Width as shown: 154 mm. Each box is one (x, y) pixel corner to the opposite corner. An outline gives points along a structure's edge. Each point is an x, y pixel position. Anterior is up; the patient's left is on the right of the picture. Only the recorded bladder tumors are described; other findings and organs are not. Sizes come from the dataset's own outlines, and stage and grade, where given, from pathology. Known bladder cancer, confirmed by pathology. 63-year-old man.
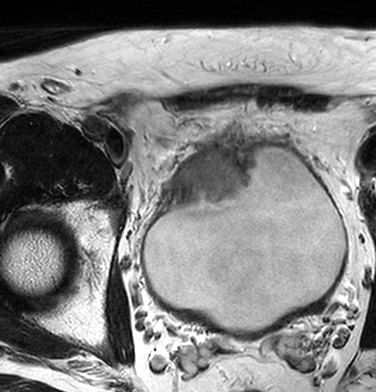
Bladder MRI, axial T2-weighted image, close-up.
The bladder mass occupies box (158, 121) to (256, 209).
A bladder mass measures 4.8 x 2.8 cm in this plane.
On pathology this was muscle-invasive (T3, invading perivesical tissue) and high grade.